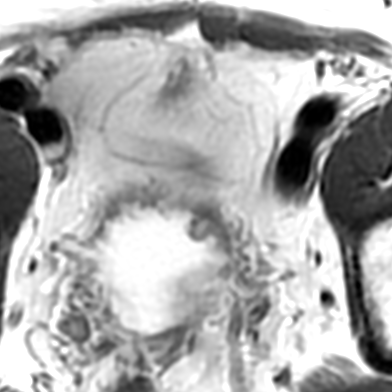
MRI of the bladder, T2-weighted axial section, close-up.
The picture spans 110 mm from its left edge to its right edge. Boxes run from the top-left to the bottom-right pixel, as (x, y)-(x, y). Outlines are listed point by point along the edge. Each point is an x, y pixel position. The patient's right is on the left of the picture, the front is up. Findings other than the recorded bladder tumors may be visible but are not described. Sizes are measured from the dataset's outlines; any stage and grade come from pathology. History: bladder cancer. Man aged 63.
There is a bladder mass, 8 x 8 mm on this image.
[{"name": "bladder mass", "at": "box (185, 218)-(212, 242)"}]
Pathology recorded a high-grade, non-muscle-invasive tumor (pTa).